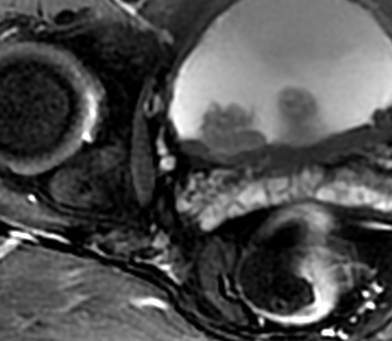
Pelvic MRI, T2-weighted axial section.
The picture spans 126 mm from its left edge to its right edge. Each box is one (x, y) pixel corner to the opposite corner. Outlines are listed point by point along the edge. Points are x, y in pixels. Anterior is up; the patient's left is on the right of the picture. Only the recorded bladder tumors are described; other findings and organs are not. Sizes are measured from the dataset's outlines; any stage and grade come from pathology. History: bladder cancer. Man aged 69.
The tumor occupies box (201, 100) to (267, 154).
There is a tumor to the patient's right of the midline, 2.3 x 2.1 cm on this image.
Pathology: non-muscle-invasive bladder cancer, pT1, high grade.